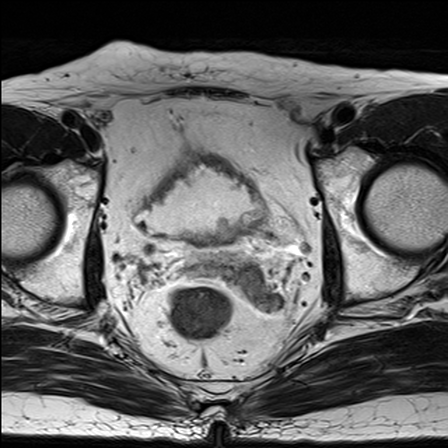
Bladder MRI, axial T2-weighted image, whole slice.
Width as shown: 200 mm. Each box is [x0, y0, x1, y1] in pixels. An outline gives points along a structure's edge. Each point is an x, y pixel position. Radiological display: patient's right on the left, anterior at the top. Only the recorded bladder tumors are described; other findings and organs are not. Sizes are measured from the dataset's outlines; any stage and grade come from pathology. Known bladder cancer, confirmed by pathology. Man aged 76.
Findings: A bladder tumor is seen; it measures 10 x 8 mm on this slice.
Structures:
- Bladder tumor: box [216, 217, 231, 237]
On pathology this was muscle-invasive (T2, invading muscle) and high grade.